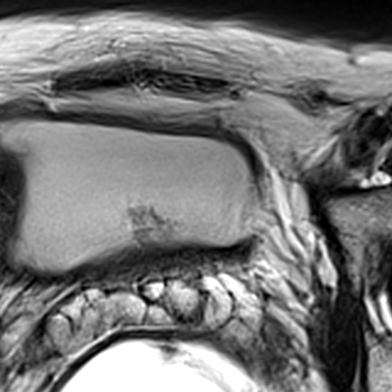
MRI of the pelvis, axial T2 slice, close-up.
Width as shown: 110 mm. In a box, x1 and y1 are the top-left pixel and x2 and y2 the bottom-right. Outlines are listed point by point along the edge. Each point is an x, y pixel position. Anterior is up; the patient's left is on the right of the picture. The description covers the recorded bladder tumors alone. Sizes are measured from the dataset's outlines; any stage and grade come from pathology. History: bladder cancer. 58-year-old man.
Findings: A mass is seen; it measures 17 x 13 mm on this slice.
Positions:
- Mass: box x1=127 y1=203 x2=180 y2=246
Pathology result: pTa, non-invasive papillary carcinoma; low grade.